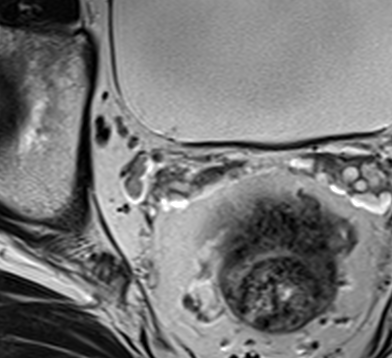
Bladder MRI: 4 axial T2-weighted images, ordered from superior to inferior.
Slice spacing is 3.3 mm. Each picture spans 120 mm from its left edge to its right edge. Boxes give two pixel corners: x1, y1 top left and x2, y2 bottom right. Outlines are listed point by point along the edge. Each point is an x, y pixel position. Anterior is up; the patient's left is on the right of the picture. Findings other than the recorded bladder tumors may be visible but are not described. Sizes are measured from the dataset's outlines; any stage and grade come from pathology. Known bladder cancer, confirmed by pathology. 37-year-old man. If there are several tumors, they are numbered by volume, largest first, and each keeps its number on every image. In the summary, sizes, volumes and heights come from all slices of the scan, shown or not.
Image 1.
This image lies above the recorded tumor.
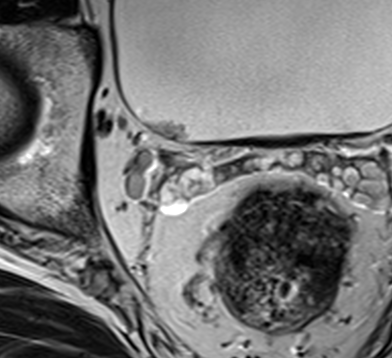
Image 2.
There is a mass to the patient's right of the midline, 16 x 6 mm on this image. Position: mass box x1=143 y1=120 x2=188 y2=142.
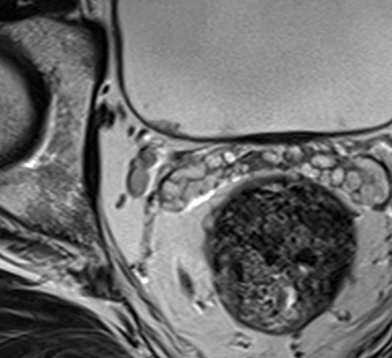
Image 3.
There is a mass on the patient's right, 11 x 4 mm on this image. Position: mass box x1=147 y1=118 x2=180 y2=129.
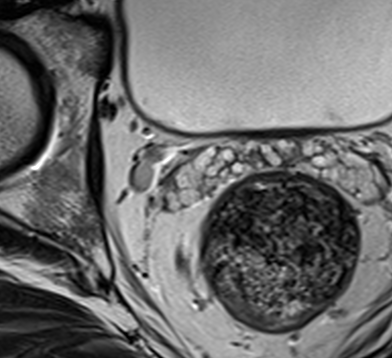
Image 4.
This image lies below the recorded tumor.
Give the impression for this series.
There is one recorded bladder tumor. The tumor: 16 x 6 mm on the patient's right; largest cross-section at or near image 2. On pathology this was non-muscle-invasive (Ta, non-invasive papillary carcinoma) and low grade.